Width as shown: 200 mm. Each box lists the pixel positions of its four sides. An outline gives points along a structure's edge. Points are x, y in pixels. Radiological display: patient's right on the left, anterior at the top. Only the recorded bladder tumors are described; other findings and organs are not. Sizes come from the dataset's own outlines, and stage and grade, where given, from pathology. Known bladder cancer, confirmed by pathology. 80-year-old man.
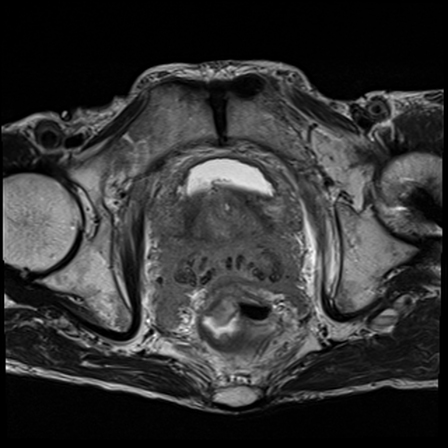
MRI of the bladder, axial T2-weighted image.
The bladder tumor is seen at outline (223, 191) (269, 198) (291, 217) (301, 244) (301, 279) (311, 310) (303, 312) (263, 286) (238, 279) (192, 294) (179, 324) (161, 332) (149, 290) (147, 212) (174, 193).
A bladder tumor measures 8.6 x 7.7 cm in this plane.
Recorded pathology: muscle-invasive, T4.